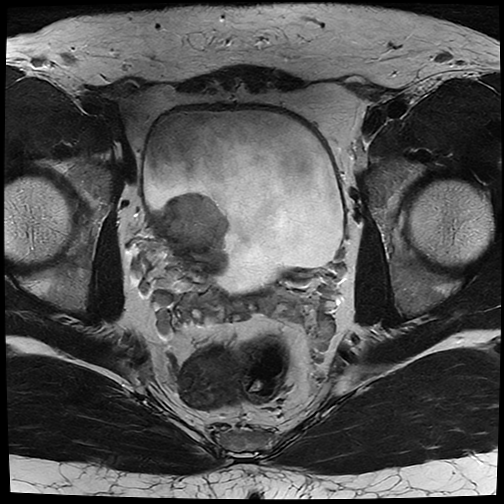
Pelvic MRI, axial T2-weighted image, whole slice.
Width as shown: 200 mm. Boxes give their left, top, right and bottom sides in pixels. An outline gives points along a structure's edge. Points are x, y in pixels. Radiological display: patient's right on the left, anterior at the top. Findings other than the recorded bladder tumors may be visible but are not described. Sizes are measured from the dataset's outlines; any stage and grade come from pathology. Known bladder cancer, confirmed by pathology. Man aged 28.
Findings: There is a tumor to the patient's right of the midline, 38 x 26 mm on this image.
On this image:
- Tumor: outline (187, 191) (208, 198) (227, 218) (230, 264) (221, 273) (206, 274) (193, 257) (178, 256) (151, 218) (155, 206)
Recorded pathology: muscle-invasive, T2.